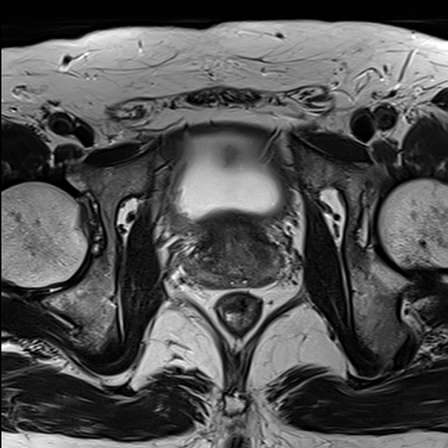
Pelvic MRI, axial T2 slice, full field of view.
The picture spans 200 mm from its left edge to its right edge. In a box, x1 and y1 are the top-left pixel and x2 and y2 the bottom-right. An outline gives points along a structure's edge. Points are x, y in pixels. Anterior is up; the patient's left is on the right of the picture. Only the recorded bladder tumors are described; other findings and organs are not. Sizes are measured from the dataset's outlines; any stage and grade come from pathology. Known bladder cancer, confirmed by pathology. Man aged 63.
A mass to the patient's right of the midline measures 8 x 6 mm in this plane. This slice lies below its largest section.
[{"name": "mass", "at": "box x1=175 y1=214 x2=191 y2=226"}]